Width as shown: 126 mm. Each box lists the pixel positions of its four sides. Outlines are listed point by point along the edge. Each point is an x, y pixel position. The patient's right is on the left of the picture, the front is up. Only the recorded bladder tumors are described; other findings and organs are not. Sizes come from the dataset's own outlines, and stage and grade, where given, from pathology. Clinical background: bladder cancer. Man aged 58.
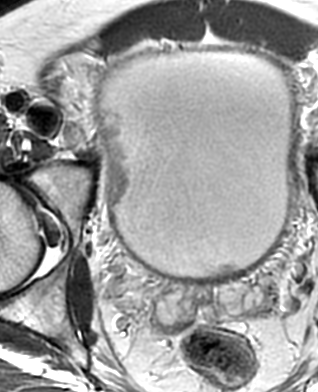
MRI of the bladder, axial T2 slice, cropped.
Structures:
- Mass: box left=104, top=109, right=127, bottom=207
A mass on the patient's right measures 39 x 9 mm in this plane.
Recorded pathology: non-muscle-invasive, Ta.